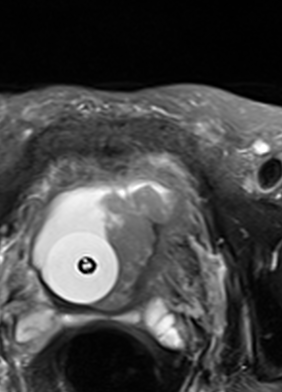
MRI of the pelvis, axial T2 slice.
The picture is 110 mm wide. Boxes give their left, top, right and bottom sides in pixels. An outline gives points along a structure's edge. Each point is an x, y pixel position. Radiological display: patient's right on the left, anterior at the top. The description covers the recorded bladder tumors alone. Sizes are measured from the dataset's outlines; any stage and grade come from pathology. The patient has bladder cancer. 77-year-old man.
The bladder mass is seen at outline (172, 180) (182, 180) (185, 185) (185, 203) (147, 265) (143, 292) (118, 307) (99, 305) (97, 299) (108, 295) (118, 280) (118, 259) (106, 239) (106, 214) (101, 193) (106, 189) (155, 191) (157, 182).
There is a bladder mass, 59 x 35 mm on this image.
Pathology: muscle-invasive bladder cancer, pT4, high grade.